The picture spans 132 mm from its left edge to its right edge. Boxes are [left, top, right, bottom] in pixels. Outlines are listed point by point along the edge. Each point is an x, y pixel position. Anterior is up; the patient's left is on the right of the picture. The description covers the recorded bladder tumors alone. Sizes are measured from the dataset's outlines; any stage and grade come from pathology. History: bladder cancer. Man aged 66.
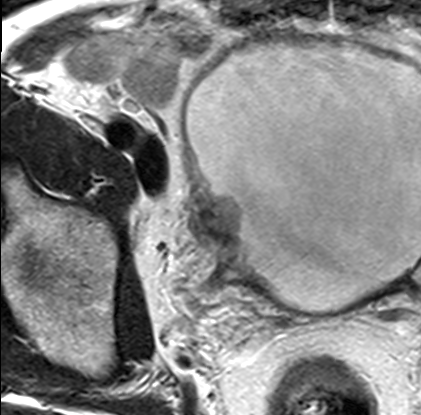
MRI of the bladder, T2-weighted axial section, cropped.
[{"name": "bladder tumor", "at": "outline 186,146 189,146 213,190 233,197 238,202 239,251 246,263 268,283 265,290 241,283 231,270 217,265 193,238 192,214 183,202 188,196 188,184 183,173"}]
There is a bladder tumor to the patient's right of the midline, 5.2 x 1.8 cm on this image.
Recorded pathology: muscle-invasive, T3.